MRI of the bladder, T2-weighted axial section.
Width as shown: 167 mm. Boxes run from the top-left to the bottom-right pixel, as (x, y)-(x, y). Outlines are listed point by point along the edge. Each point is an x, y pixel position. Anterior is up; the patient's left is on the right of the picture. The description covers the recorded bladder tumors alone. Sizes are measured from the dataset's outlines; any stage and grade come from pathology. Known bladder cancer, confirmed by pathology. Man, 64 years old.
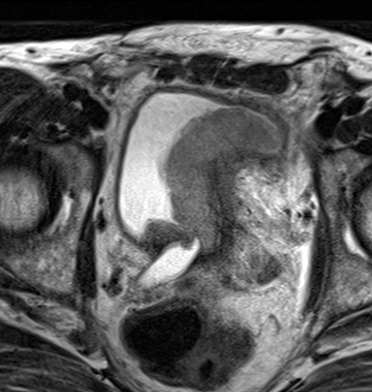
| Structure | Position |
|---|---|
| bladder tumor | outline (229, 106) (270, 119) (288, 139) (273, 156) (240, 171) (217, 248) (197, 254) (181, 243) (155, 162) (192, 119) |
A bladder tumor measures 70 x 46 mm in this plane.
On pathology this was muscle-invasive (T3, invading perivesical tissue) and high grade.